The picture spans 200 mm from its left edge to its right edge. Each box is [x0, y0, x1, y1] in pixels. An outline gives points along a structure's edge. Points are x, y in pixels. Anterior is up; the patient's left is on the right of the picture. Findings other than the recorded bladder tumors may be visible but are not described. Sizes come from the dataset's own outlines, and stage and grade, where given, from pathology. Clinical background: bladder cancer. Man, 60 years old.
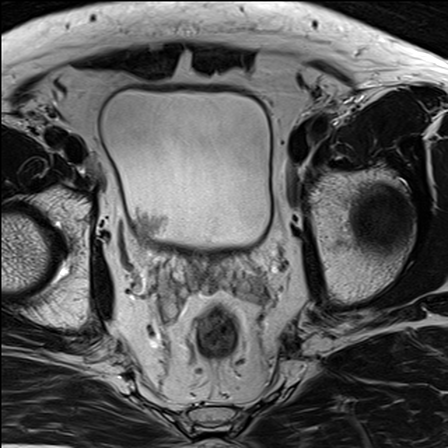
Bladder MRI, axial T2 slice.
A mass to the patient's right of the midline measures 1.8 x 1.5 cm in this plane.
The mass is seen at box [133, 206, 168, 240].
Pathology result: pTa, non-invasive papillary carcinoma; low grade.